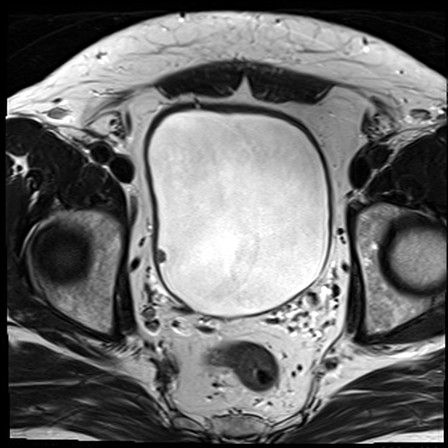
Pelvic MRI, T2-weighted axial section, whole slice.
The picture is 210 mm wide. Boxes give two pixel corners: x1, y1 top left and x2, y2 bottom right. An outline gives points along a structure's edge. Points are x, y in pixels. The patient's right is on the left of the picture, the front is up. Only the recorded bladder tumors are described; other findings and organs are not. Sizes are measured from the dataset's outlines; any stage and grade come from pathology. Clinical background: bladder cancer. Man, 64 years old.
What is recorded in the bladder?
A bladder tumor on the patient's right measures 8 x 7 mm in this plane.
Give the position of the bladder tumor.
Box x1=155 y1=249 x2=166 y2=264.
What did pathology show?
Recorded pathology: non-muscle-invasive, T1.